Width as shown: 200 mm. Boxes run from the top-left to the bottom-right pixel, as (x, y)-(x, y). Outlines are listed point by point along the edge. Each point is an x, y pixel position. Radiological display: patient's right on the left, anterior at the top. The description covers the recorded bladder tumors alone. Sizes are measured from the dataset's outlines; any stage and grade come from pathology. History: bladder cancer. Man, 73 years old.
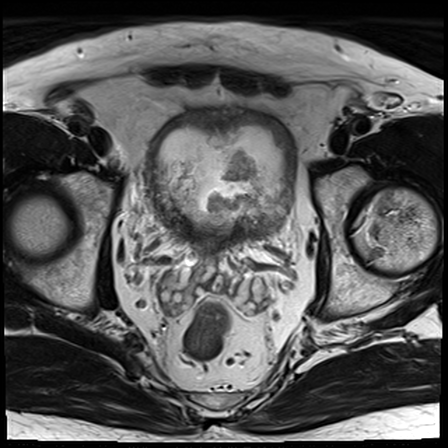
Pelvic MRI, axial T2-weighted image, whole slice.
A bladder tumor is seen; it measures 35 x 33 mm on this slice.
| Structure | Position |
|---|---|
| bladder tumor | outline (238, 146) (255, 160) (259, 170) (263, 165) (268, 172) (268, 192) (272, 195) (272, 213) (269, 216) (245, 213) (228, 219) (221, 213) (206, 214) (206, 198) (213, 191) (227, 198) (235, 193) (249, 193) (237, 188) (235, 182) (220, 179) (224, 157) (233, 156) |
Pathology: non-muscle-invasive bladder cancer, pT1, high grade.